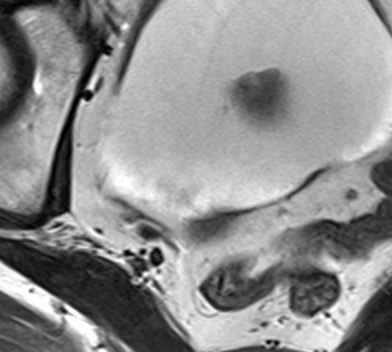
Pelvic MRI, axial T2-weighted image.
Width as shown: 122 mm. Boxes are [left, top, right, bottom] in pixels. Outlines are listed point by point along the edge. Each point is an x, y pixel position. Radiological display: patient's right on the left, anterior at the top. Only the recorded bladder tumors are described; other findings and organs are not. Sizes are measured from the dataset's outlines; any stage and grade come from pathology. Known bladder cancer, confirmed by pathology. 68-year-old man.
[{"name": "tumor", "at": "box [156, 180, 201, 211]"}]
There is a tumor to the patient's right of the midline, 1.6 x 1.1 cm on this image. It is larger on other slices.